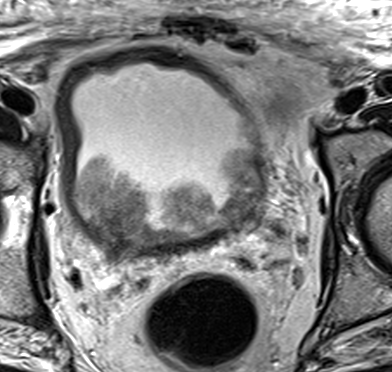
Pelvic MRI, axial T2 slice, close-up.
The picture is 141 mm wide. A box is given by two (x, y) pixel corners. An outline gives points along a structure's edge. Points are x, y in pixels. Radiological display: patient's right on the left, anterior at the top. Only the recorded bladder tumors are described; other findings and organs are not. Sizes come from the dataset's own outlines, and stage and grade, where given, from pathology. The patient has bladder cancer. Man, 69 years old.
A bladder mass is seen; it measures 70 x 44 mm on this slice.
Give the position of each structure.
Bladder mass: outline (238, 113) (266, 163) (257, 172) (257, 207) (243, 222) (123, 250) (80, 210) (77, 174) (89, 155) (115, 158) (146, 184) (153, 210) (146, 217) (153, 226) (162, 222) (162, 186) (177, 179) (203, 186) (217, 207) (227, 194) (222, 158) (253, 142) (241, 141).
Pathology recorded a low-grade, non-muscle-invasive tumor (pTa).